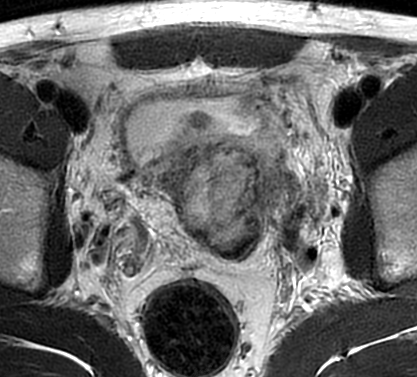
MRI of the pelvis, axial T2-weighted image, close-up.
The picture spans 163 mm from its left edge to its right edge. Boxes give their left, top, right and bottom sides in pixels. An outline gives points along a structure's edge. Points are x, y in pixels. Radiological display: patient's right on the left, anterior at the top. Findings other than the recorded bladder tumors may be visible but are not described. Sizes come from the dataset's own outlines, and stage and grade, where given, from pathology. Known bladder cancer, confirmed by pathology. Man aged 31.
[{"name": "bladder tumor", "at": "box left=136, top=109, right=285, bottom=261"}]
A bladder tumor is seen; it measures 62 x 60 mm on this slice.
Recorded pathology: muscle-invasive, T4.